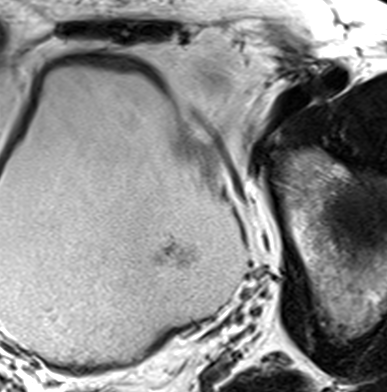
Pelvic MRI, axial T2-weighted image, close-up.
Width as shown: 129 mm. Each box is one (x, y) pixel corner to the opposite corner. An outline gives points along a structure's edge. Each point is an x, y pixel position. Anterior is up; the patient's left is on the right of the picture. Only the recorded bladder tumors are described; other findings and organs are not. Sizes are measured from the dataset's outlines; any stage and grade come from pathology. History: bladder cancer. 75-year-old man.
A mass is seen on the patient's left; it measures 17 x 13 mm on this slice. Its largest section is on another slice.
The mass occupies box (153, 234) to (203, 270).